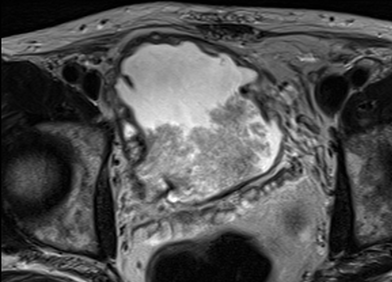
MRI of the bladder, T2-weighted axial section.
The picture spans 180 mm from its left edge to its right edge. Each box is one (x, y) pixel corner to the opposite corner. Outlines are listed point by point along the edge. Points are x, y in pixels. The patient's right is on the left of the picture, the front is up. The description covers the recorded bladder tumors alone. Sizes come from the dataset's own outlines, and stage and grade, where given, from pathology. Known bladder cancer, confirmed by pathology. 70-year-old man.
A tumor measures 67 x 51 mm in this plane.
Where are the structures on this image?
The tumor is seen at box (136, 91) to (271, 201).
Pathology: non-muscle-invasive bladder cancer, pTa, high grade.